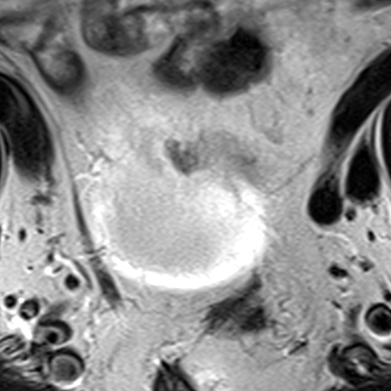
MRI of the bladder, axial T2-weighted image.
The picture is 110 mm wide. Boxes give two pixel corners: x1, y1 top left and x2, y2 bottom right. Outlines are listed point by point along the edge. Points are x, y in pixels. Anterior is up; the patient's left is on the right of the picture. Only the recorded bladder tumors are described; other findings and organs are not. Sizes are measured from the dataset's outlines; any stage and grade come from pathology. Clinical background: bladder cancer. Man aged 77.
Findings: A mass is seen; it measures 13 x 9 mm on this slice.
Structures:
- Mass: box x1=163 y1=138 x2=197 y2=177
Pathology: non-muscle-invasive bladder cancer, pTa, high grade.